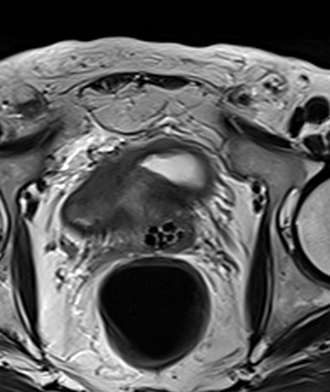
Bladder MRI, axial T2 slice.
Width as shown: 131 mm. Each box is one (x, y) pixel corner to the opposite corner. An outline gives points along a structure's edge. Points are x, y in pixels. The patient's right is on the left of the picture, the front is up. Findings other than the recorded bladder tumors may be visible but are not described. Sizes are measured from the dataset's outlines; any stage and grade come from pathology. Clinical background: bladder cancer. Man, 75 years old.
A bladder mass is seen to the patient's right of the midline; it measures 4.1 x 1.9 cm on this slice. It is larger on other slices.
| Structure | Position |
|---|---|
| bladder mass | outline 130,149 144,149 144,152 118,183 101,221 69,216 66,213 68,201 92,170 107,157 |